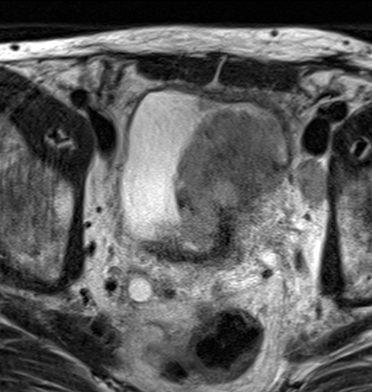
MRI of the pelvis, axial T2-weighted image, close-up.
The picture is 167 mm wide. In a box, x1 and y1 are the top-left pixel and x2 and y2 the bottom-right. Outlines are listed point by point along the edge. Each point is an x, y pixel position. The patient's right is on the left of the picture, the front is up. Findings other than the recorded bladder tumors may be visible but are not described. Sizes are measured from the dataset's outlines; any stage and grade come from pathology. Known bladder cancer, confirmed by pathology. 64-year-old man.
Findings: There is a bladder mass, 68 x 50 mm on this image.
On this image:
- Bladder mass: outline 217,109 269,117 288,162 287,178 284,190 265,202 248,223 215,248 199,249 180,231 170,190 187,138
Pathology recorded a high-grade, muscle-invasive tumor (pT3).